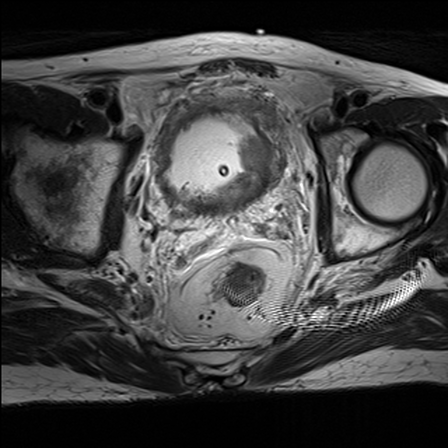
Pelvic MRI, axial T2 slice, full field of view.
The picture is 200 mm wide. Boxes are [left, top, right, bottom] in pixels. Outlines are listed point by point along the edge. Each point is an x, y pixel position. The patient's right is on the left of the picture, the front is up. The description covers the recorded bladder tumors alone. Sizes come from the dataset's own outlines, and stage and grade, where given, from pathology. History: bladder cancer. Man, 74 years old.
Findings: A tumor is seen; it measures 1.9 x 1.5 cm on this slice. It is larger on other slices.
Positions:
- Tumor: outline 254,135 269,149 269,167 263,175 256,170 248,170 240,161 240,143